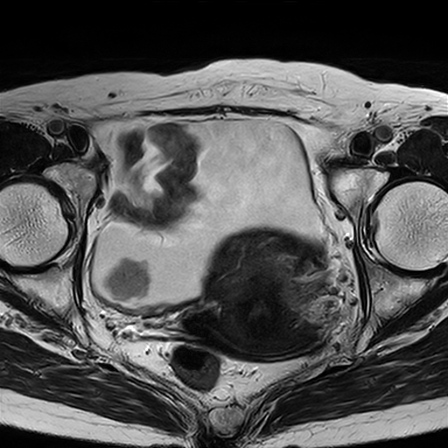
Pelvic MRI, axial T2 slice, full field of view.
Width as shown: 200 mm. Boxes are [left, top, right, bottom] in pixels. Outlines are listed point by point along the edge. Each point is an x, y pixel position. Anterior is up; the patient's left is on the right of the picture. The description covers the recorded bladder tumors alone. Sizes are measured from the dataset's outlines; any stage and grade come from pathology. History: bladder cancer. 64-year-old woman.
The mass lies at outline 123,257 131,257 138,261 144,260 147,264 148,292 145,296 116,300 104,288 105,277.
There is a mass on the patient's right, 23 x 21 mm on this image.
Pathology recorded a high-grade, non-muscle-invasive tumor (pT1).